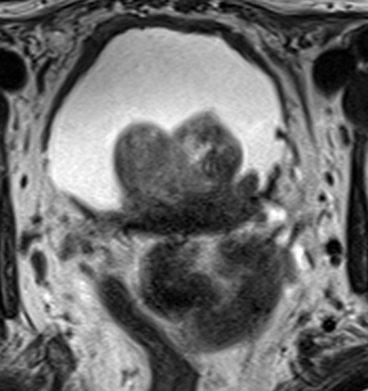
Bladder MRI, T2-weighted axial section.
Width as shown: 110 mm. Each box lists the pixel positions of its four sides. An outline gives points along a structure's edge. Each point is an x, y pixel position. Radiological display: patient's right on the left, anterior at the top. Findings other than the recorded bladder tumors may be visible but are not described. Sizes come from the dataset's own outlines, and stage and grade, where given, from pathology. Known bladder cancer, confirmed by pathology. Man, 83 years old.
There are three recorded tumor areas on this image, sized in this plane. Area 1: 1.4 x 0.8 cm to the patient's left of the midline, largest section on another slice. Area 2: 3 x 2 mm. Area 3: 3 x 1 mm.
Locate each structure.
Tumor area 1 is seen at box left=237, top=170, right=257, bottom=213.
Tumor area 2 lies at box left=195, top=211, right=200, bottom=219.
Tumor area 3 is seen at box left=203, top=207, right=210, bottom=210.